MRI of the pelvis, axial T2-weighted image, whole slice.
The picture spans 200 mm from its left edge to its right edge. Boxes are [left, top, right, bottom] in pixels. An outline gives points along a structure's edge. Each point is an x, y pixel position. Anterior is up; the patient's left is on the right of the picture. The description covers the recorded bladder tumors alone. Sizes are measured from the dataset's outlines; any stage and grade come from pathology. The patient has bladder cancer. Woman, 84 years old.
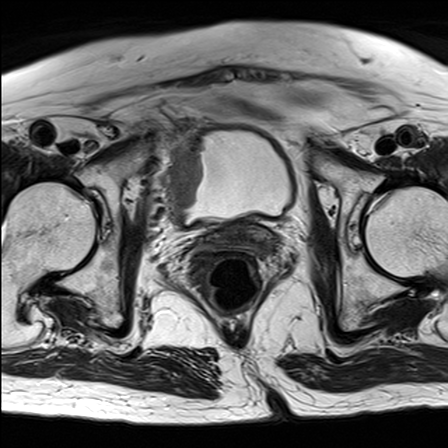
The mass is seen at outline 196,137 202,137 202,144 205,146 200,150 203,177 195,192 195,205 191,209 182,209 174,191 174,175 177,165.
A mass is seen on the patient's right; it measures 34 x 14 mm on this slice.
Pathology result: pT3, invading perivesical tissue; high grade.